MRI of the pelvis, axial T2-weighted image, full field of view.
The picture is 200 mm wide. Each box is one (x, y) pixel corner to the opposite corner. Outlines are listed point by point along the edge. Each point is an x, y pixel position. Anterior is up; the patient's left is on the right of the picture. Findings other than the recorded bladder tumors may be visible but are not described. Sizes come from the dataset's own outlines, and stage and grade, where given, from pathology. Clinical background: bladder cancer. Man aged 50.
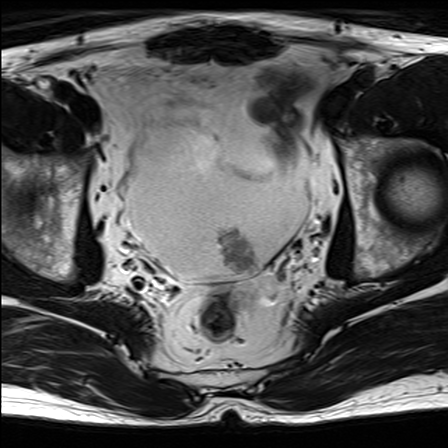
There is a bladder tumor, 2.6 x 1.7 cm on this image.
The bladder tumor is seen at outline 228,227 240,227 245,240 252,245 259,266 258,273 252,275 247,272 238,275 224,266 221,249 213,242 217,233.
Recorded pathology: non-muscle-invasive, Ta.